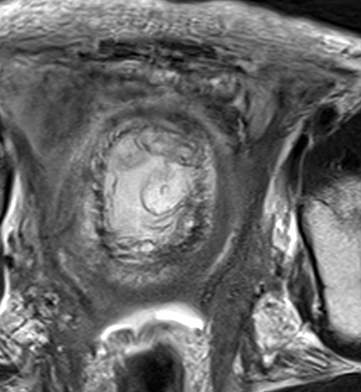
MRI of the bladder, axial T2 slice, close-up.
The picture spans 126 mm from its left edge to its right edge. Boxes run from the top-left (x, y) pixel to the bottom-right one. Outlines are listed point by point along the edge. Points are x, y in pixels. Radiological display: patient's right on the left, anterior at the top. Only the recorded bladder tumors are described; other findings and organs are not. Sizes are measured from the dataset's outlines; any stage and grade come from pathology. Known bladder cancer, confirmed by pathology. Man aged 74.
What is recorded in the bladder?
There is a bladder tumor, 11 x 5 mm on this image. Its largest section is on another slice.
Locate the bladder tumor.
Box (151, 233) to (177, 252).